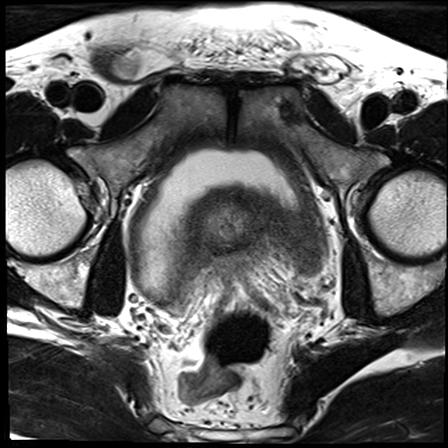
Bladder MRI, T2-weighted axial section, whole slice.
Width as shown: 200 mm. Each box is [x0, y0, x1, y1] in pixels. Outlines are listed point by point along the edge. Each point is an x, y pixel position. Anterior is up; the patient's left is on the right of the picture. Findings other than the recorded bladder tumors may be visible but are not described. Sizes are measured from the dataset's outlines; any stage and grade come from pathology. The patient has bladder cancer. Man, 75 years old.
Findings: A mass on the patient's left measures 24 x 10 mm in this plane. This slice lies below its largest section.
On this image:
- Mass: outline 283,209 290,209 301,214 312,237 315,249 307,249 279,219